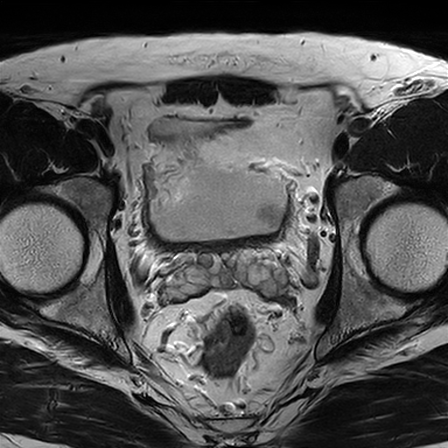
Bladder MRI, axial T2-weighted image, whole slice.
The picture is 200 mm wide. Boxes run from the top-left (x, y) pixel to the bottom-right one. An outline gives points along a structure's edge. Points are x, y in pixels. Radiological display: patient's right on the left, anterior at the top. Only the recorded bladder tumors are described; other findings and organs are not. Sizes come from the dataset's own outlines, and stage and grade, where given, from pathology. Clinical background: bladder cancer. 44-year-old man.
[{"name": "tumor", "at": "box (254, 204) to (286, 227)"}]
There is a tumor to the patient's left of the midline, 15 x 11 mm on this image.
Pathology: non-muscle-invasive bladder cancer, pTa, low grade.